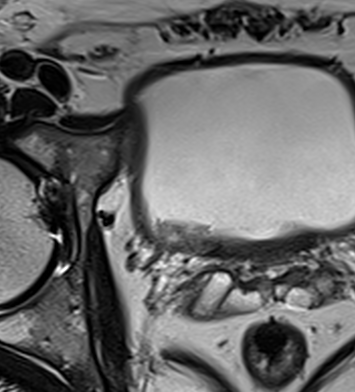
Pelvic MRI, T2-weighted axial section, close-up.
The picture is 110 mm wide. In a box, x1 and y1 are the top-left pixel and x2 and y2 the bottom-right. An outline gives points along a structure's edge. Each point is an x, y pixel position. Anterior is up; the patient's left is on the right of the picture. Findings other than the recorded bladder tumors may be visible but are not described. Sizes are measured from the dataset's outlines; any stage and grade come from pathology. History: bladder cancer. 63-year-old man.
Findings: A bladder mass to the patient's right of the midline measures 17 x 8 mm in this plane.
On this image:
- Bladder mass: box x1=156 y1=216 x2=207 y2=240
Pathology recorded a high-grade, non-muscle-invasive tumor (pTa).